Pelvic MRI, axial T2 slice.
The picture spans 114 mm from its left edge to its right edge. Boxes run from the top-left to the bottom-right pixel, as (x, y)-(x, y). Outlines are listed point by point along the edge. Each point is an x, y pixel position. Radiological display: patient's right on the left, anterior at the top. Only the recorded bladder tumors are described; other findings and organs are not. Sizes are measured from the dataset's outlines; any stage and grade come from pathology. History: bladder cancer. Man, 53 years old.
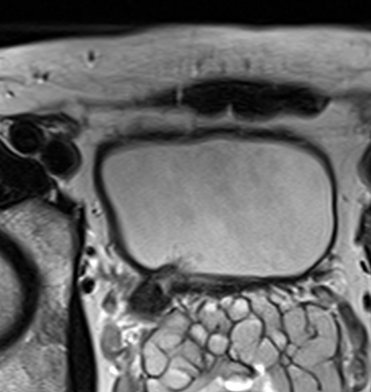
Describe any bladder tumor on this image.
A mass measures 12 x 9 mm in this plane.
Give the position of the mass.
Box (163, 245)-(201, 272).
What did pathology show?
Recorded pathology: muscle-invasive, T2.